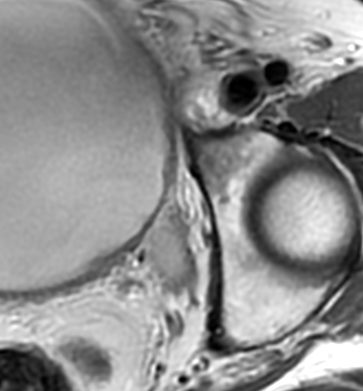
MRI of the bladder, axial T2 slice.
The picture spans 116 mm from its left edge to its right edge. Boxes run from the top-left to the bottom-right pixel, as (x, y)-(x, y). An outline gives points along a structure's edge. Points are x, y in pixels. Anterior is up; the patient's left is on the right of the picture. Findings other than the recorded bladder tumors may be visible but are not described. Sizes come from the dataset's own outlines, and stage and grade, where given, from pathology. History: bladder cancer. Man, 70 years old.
Findings: There is a mass to the patient's left of the midline, 11 x 5 mm on this image. Its largest section is on another slice.
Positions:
- Mass: outline (120, 252) (107, 270) (100, 270) (93, 266) (89, 266) (91, 261) (96, 261) (100, 257) (115, 257)